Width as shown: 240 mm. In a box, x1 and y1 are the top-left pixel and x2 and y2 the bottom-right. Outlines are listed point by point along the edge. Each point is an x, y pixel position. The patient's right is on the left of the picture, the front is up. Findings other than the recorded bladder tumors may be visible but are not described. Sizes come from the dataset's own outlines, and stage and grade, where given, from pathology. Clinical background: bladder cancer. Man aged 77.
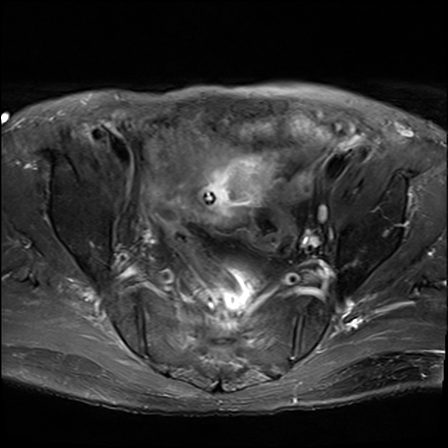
MRI of the pelvis, axial T2-weighted image, full field of view.
A bladder tumor is seen to the patient's left of the midline; it measures 34 x 24 mm on this slice. It is larger on other slices.
[{"name": "bladder tumor", "at": "box x1=225 y1=157 x2=279 y2=202"}]